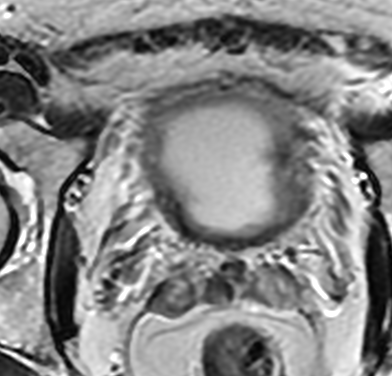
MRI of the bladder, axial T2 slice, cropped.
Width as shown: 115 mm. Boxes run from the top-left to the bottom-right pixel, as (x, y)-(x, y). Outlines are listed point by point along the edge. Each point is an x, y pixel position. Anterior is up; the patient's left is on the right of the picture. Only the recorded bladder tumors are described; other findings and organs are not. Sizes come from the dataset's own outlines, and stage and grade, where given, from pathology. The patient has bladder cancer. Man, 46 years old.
A tumor to the patient's left of the midline measures 34 x 17 mm in this plane.
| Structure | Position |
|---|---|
| tumor | box (245, 121)-(308, 235) |
Recorded pathology: muscle-invasive, T4.